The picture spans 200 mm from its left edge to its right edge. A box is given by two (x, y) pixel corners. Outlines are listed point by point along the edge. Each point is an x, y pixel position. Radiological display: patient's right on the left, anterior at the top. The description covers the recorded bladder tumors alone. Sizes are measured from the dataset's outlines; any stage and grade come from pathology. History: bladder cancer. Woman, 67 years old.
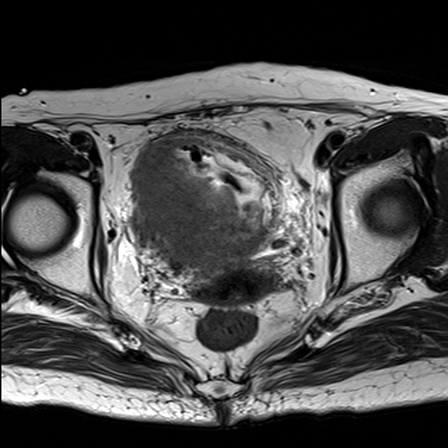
Bladder MRI, T2-weighted axial section, whole slice.
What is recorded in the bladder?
There is a bladder mass, 77 x 58 mm on this image.
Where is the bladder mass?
Outline (185, 130) (200, 136) (205, 144) (177, 149) (195, 174) (233, 186) (240, 212) (249, 198) (263, 202) (270, 231) (255, 258) (268, 259) (259, 266) (220, 269) (188, 279) (186, 269) (171, 270) (158, 256) (132, 247) (125, 219) (132, 209) (126, 184) (133, 156) (142, 143).
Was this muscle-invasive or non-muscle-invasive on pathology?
Pathology: muscle-invasive bladder cancer, pT4, high grade.